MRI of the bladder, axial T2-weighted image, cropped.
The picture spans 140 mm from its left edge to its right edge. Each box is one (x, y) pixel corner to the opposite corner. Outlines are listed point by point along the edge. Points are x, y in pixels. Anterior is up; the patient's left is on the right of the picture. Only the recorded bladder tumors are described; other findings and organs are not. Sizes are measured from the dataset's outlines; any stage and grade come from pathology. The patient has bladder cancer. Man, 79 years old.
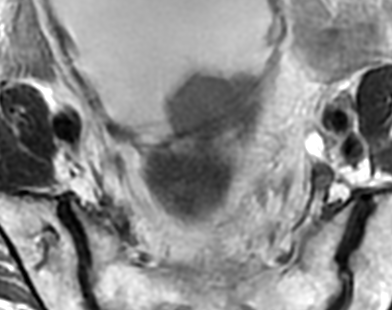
There is a tumor, 3.5 x 2.9 cm on this image.
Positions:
- Tumor: outline 189,77 216,77 224,83 232,77 252,79 256,85 246,103 256,103 258,128 254,136 224,126 214,130 205,144 199,144 201,126 175,132 167,118 167,99
Recorded pathology: muscle-invasive, T2.